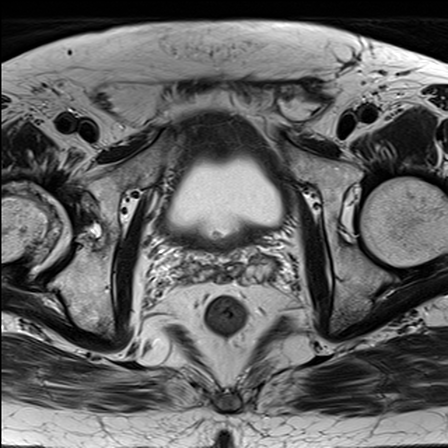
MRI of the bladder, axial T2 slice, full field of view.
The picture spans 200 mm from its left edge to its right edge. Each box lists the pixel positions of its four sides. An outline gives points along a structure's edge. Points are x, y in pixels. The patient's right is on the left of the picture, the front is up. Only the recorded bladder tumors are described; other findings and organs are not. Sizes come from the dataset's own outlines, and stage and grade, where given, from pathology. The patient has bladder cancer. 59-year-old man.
Findings: A bladder mass is seen; it measures 5 x 4 mm on this slice.
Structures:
- Bladder mass: box left=211, top=231, right=222, bottom=237
Pathology: non-muscle-invasive bladder cancer, pTa, high grade.